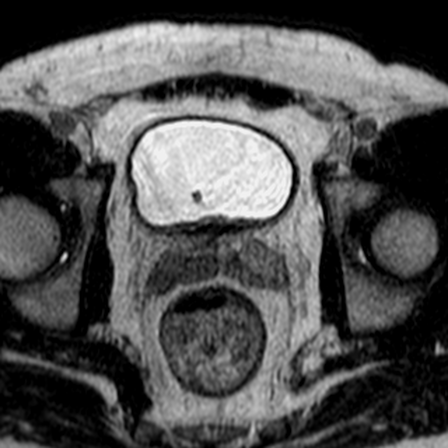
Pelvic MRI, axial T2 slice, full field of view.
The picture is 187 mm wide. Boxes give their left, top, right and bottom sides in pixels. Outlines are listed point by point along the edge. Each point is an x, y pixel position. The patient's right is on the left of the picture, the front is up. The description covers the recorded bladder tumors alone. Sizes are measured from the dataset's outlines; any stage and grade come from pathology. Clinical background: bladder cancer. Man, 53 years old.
There is a mass, 6 x 6 mm on this image. It is larger on other slices.
On this image:
- Mass: box left=190, top=189, right=202, bottom=202